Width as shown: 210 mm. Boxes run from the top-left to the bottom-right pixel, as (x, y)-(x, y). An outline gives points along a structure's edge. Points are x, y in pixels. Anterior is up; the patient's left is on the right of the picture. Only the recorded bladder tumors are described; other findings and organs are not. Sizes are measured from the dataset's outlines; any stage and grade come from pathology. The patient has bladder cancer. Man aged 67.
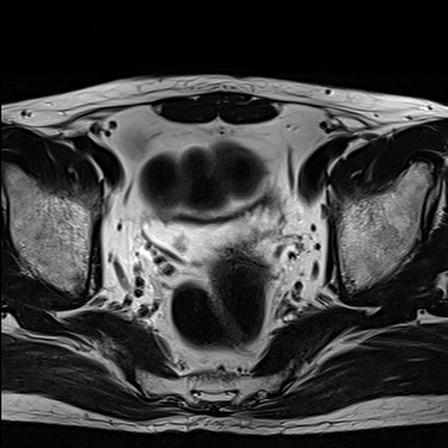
Bladder MRI, axial T2-weighted image.
A tumor to the patient's right of the midline measures 10 x 8 mm in this plane. It is larger on other slices.
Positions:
- Tumor: box (171, 231)-(185, 251)